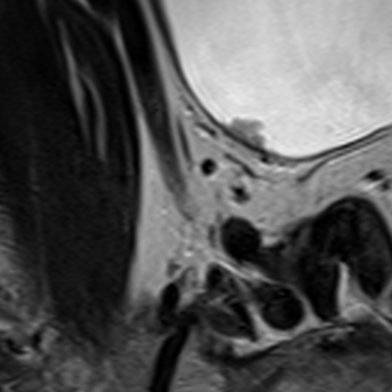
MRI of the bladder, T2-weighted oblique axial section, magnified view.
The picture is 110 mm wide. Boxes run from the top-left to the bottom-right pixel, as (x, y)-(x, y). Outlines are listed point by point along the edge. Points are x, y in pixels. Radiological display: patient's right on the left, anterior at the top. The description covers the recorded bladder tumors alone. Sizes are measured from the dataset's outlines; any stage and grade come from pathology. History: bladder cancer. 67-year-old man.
There is a bladder mass on the patient's right, 16 x 8 mm on this image.
The bladder mass lies at box (220, 117)-(266, 149).
Pathology result: pTa, non-invasive papillary carcinoma; low grade.